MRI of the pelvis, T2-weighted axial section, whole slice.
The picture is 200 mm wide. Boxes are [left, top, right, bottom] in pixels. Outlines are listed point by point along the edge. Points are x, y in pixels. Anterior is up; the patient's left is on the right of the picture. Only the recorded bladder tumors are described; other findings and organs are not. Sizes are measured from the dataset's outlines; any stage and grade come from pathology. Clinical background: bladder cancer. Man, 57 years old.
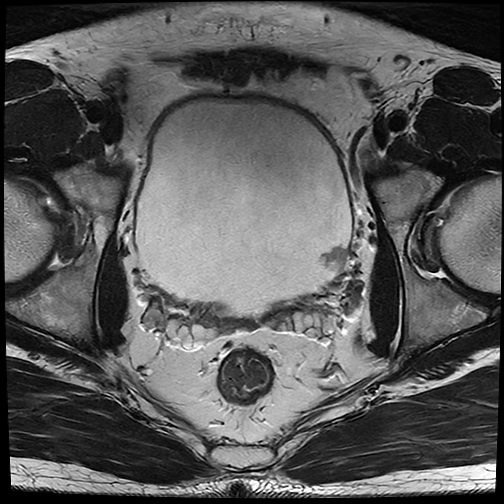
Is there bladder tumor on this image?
A bladder mass on the patient's left measures 1.3 x 1.0 cm in this plane.
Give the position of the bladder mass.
Box [317, 246, 348, 271].
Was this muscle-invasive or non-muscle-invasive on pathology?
On pathology this was non-muscle-invasive (Ta, non-invasive papillary carcinoma) and low grade.